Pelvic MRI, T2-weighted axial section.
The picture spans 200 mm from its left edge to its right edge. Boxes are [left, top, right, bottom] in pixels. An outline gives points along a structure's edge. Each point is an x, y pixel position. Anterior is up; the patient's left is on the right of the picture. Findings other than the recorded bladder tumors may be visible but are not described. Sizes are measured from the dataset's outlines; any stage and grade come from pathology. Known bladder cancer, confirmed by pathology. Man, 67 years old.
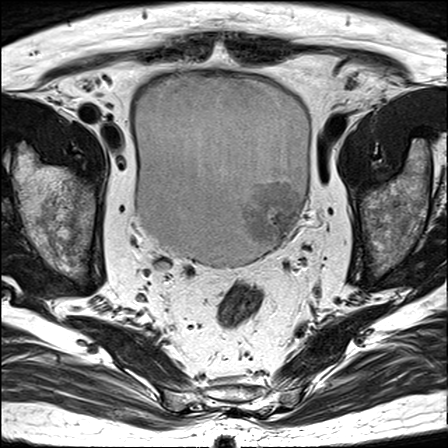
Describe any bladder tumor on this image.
A mass is seen to the patient's left of the midline; it measures 30 x 27 mm on this slice.
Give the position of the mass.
Box [234, 182, 300, 244].
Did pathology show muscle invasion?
Recorded pathology: non-muscle-invasive, Ta.